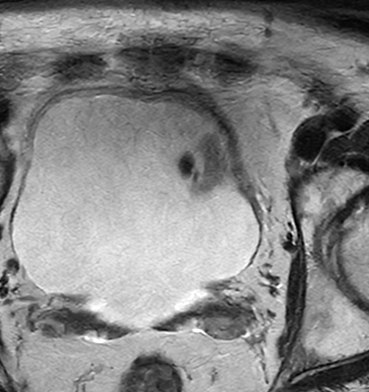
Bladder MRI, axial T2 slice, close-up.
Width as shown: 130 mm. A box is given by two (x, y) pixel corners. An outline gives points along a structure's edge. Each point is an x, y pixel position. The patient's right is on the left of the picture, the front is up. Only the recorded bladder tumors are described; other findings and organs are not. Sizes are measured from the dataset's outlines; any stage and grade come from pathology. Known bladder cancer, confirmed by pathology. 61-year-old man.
There are two recorded tumor areas on this image, sized in this plane. Area 1: 22 x 13 mm to the patient's left of the midline, largest section on another slice. Area 2: 10 x 6 mm.
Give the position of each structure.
Tumor area 1 occupies box (193, 133)-(228, 193).
Tumor area 2 occupies box (178, 151)-(195, 179).